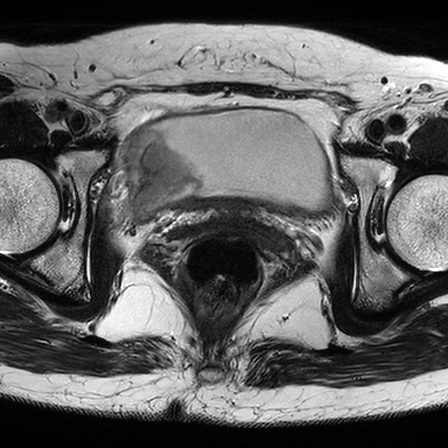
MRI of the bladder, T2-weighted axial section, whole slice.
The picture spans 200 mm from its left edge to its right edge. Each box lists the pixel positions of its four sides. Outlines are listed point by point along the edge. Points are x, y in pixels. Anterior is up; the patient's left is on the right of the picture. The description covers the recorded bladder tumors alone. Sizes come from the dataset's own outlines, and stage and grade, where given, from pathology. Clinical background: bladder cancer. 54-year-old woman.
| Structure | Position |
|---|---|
| mass | box left=121, top=130, right=202, bottom=213 |
A mass is seen on the patient's right; it measures 4.0 x 3.8 cm on this slice.
Recorded pathology: muscle-invasive, T2.